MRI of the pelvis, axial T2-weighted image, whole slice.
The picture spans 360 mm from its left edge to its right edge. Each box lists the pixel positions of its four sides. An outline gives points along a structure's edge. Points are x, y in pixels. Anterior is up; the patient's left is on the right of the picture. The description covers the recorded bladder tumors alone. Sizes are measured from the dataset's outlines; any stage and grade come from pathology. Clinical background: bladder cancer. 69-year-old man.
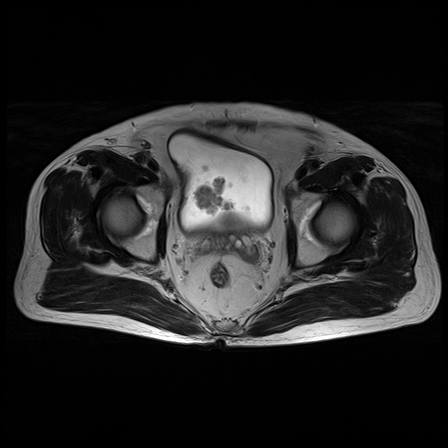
A bladder tumor measures 3.7 x 3.2 cm in this plane. This slice lies above its largest section.
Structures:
- Bladder tumor: outline (219, 176) (225, 184) (222, 188) (222, 199) (228, 201) (235, 210) (220, 207) (214, 214) (204, 212) (195, 200) (197, 186) (200, 183) (211, 184) (215, 177)